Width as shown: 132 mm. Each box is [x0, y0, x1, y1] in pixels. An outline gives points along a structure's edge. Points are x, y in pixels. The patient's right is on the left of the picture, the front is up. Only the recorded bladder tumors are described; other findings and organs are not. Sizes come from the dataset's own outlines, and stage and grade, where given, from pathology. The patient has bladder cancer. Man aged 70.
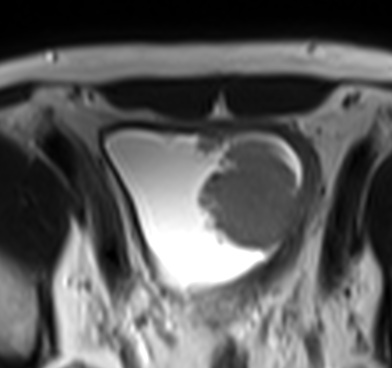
Pelvic MRI, axial T2 slice.
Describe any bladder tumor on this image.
There are two recorded tumor areas on this image, sized in this plane. Area 1: 39 x 32 mm. Area 2: 11 x 8 mm.
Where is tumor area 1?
Outline 238,143 273,143 291,164 287,188 298,199 270,249 227,245 199,199 213,171 231,171 224,153.
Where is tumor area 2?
Box [198, 127, 225, 151].
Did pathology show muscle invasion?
Recorded pathology: muscle-invasive, T2.